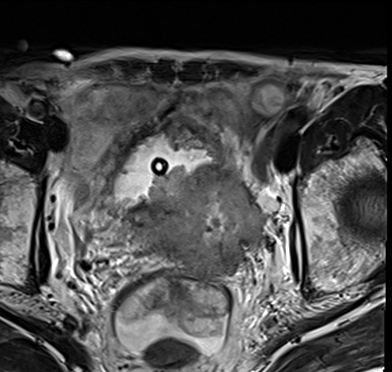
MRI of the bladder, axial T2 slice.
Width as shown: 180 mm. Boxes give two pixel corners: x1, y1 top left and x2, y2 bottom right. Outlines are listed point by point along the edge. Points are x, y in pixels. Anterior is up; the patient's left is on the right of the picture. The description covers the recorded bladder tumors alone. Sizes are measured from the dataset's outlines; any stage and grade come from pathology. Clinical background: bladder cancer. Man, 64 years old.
A bladder tumor measures 8.2 x 7.2 cm in this plane.
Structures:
- Bladder tumor: outline 177,109 198,115 213,127 221,143 235,149 237,169 269,213 256,252 246,254 226,281 199,280 160,255 138,255 116,244 116,221 146,191 151,173 165,175 177,165 191,173 210,158 207,150 169,147 162,121
Pathology: muscle-invasive bladder cancer, pT4, high grade.